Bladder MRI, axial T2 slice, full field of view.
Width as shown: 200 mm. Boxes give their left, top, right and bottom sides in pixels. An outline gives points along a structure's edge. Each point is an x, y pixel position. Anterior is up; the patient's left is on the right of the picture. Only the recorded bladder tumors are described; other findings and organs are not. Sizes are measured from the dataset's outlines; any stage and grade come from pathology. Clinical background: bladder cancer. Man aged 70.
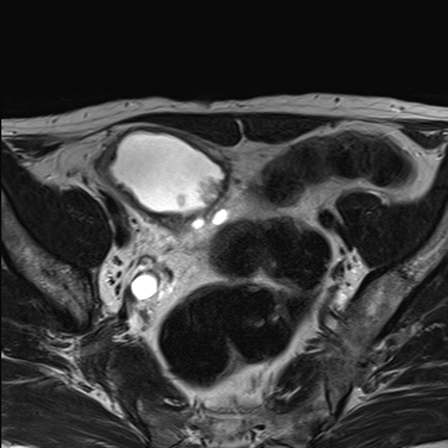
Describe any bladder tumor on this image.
Three tumor areas are recorded; sizes are in this plane. Area 1: 1.6 x 1.2 cm, largest section on another slice. Area 2: 1.4 x 1.1 cm. Area 3: 6 x 5 mm on the patient's right. The recorded areas partly overlap.
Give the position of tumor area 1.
Box left=193, top=172, right=220, bottom=206.
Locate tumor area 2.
Box left=197, top=175, right=220, bottom=203.
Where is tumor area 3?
Box left=176, top=195, right=185, bottom=208.
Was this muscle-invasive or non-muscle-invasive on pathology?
Pathology, the same for each: non-muscle-invasive, pTa, high grade.